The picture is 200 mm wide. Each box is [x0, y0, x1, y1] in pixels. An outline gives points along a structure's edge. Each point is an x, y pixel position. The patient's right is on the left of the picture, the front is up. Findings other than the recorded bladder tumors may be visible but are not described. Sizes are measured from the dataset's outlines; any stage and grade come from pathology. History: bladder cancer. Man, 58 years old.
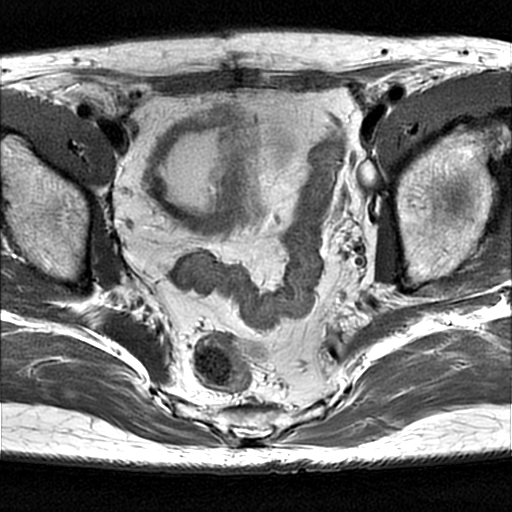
MRI of the bladder, axial T2 slice, whole slice.
A tumor measures 3.0 x 1.5 cm in this plane. Its largest section is on another slice.
Tumor: box [209, 128, 243, 203].